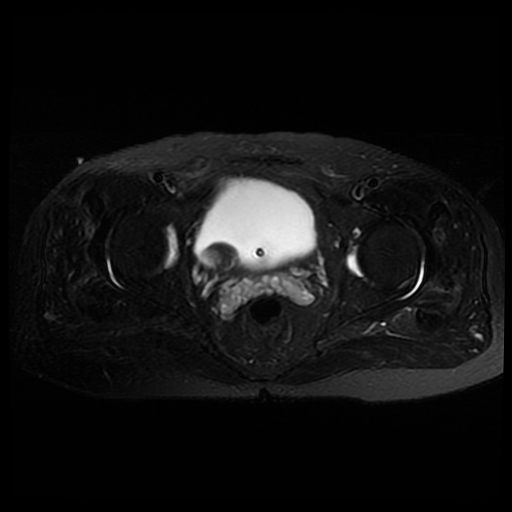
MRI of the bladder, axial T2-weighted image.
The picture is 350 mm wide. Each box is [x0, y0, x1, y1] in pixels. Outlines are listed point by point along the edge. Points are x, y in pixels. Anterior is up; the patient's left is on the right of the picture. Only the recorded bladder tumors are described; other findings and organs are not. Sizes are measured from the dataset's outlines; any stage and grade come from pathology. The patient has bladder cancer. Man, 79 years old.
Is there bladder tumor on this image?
There is a tumor, 38 x 22 mm on this image.
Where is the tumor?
Box [202, 243, 252, 276].
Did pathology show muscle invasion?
Pathology recorded a low-grade, muscle-invasive tumor (pT2).